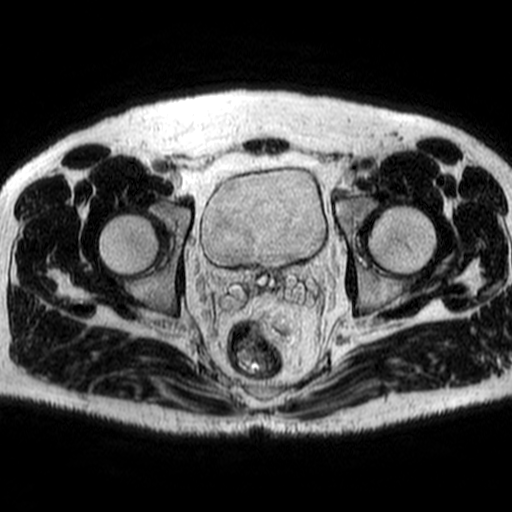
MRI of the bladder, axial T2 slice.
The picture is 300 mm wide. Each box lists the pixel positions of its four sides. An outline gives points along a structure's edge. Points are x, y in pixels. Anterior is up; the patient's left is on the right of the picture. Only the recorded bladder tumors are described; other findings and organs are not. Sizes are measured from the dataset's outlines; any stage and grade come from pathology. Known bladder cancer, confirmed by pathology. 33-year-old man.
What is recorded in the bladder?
A mass to the patient's left of the midline measures 8 x 6 mm in this plane.
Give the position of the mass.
Box left=313, top=229, right=324, bottom=239.
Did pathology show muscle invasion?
Pathology recorded a low-grade, non-muscle-invasive tumor (pT1).